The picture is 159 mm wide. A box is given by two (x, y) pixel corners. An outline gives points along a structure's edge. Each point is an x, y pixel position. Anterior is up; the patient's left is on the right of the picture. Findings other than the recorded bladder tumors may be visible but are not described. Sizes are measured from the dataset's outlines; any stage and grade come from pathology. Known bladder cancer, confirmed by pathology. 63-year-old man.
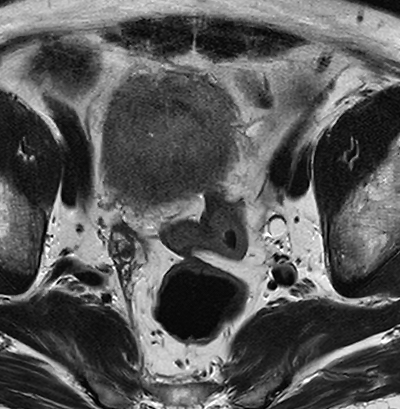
Bladder MRI, axial T2-weighted image, cropped.
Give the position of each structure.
Bladder tumor: box (97, 70)-(237, 203).
There is a bladder tumor, 6.2 x 5.5 cm on this image.
On pathology this was muscle-invasive (T2, invading muscle) and high grade.